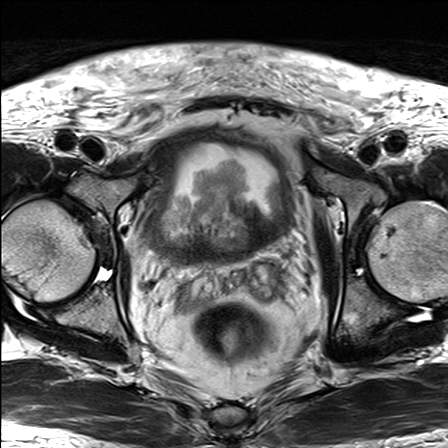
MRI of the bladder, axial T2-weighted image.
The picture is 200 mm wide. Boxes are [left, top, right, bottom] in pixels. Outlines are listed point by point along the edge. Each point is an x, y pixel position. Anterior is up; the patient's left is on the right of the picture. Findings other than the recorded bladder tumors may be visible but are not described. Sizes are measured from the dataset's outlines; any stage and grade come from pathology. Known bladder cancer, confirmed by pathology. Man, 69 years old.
Findings: There is a bladder mass, 59 x 41 mm on this image.
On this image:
- Bladder mass: box [161, 158, 282, 248]
Pathology result: pTa, non-invasive papillary carcinoma; low grade.